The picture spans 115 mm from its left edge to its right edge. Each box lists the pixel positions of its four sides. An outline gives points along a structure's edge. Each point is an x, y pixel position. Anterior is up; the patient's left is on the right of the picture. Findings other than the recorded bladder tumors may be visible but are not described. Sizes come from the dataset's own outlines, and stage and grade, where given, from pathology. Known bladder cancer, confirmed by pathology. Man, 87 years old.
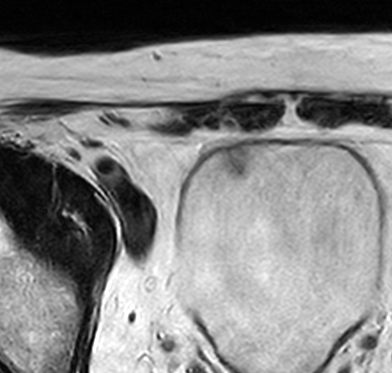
Bladder MRI, axial T2-weighted image.
A bladder tumor measures 10 x 9 mm in this plane.
[{"name": "bladder tumor", "at": "box left=223, top=143, right=249, bottom=178"}]
Pathology: non-muscle-invasive bladder cancer, pTa, low grade.